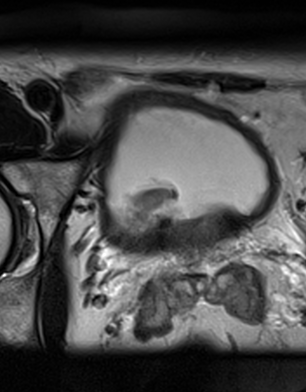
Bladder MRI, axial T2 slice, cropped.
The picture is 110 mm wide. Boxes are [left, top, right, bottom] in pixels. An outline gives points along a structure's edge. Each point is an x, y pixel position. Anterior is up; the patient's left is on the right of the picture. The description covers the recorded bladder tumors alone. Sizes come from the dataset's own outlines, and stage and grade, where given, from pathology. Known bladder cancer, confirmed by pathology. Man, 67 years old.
A bladder tumor is seen to the patient's right of the midline; it measures 2.7 x 1.6 cm on this slice. Its largest section is on another slice.
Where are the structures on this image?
The bladder tumor occupies outline 164,185 174,185 176,197 159,207 153,214 157,221 143,232 127,233 106,211 122,195 129,197 138,190.